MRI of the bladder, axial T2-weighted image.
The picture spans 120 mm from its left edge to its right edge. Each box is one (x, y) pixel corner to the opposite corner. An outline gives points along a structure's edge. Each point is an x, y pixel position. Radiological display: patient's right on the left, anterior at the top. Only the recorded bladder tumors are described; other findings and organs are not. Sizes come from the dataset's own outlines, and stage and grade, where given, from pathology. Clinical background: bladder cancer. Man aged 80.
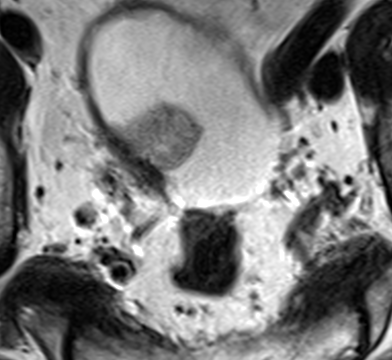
A bladder tumor measures 29 x 21 mm in this plane.
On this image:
- Bladder tumor: outline 160,103 183,109 195,123 203,125 201,136 187,156 173,168 164,168 134,150 111,125
Pathology result: pT2, invading muscle; high grade.